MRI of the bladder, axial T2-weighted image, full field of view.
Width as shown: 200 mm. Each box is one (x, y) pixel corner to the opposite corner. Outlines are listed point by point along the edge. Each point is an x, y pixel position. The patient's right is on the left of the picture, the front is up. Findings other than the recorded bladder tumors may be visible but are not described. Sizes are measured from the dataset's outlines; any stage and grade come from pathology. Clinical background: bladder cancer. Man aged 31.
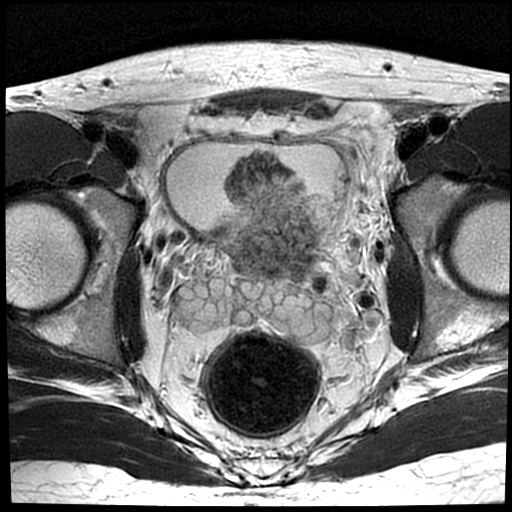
Findings: A bladder mass measures 57 x 45 mm in this plane.
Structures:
- Bladder mass: outline 256,148 277,151 281,162 304,179 320,235 320,272 312,280 231,269 216,249 212,222 235,207 223,178 235,159
Pathology: muscle-invasive bladder cancer, pT4, high grade.